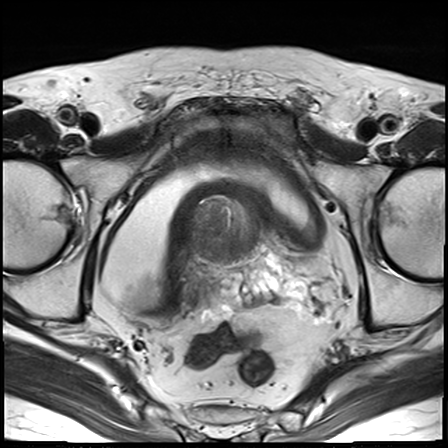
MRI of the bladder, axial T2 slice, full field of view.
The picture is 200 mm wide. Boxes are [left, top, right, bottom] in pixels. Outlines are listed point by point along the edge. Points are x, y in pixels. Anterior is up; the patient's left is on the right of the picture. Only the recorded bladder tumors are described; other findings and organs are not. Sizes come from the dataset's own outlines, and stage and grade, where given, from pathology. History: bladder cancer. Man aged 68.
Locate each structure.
Bladder mass: outline 146,272 156,275 161,280 158,304 147,311 129,311 118,307 119,296 129,280.
There is a bladder mass to the patient's right of the midline, 2.3 x 1.7 cm on this image.
Pathology result: pTa, non-invasive papillary carcinoma; low grade.